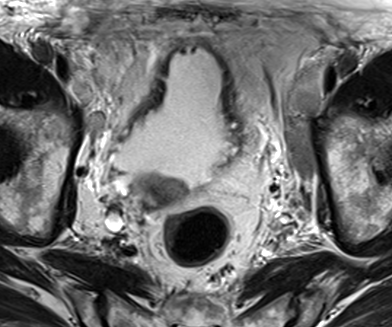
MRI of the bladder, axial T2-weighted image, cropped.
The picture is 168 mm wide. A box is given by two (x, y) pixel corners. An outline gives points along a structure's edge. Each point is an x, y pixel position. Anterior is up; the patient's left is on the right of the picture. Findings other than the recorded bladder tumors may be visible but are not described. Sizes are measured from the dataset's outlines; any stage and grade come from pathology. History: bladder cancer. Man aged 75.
A bladder tumor measures 2.7 x 1.6 cm in this plane. This slice lies above its largest section.
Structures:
- Bladder tumor: box (127, 169)-(188, 206)